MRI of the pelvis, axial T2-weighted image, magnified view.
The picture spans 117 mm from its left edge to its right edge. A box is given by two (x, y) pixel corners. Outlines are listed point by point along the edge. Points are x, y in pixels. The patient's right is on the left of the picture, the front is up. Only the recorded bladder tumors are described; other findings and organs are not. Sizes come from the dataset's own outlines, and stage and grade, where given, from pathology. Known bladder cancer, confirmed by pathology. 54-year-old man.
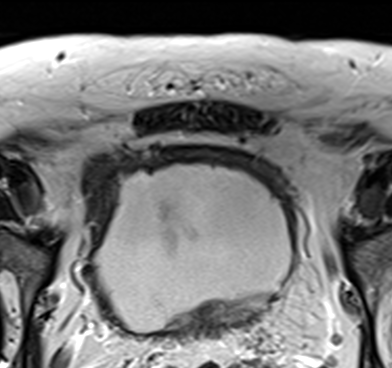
Findings: There is a mass, 19 x 12 mm on this image. This slice lies below its largest section.
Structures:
- Mass: outline (162, 202) (174, 202) (179, 212) (197, 229) (195, 241) (179, 231) (179, 254) (174, 262) (168, 260) (162, 243) (160, 229) (164, 223) (158, 212)